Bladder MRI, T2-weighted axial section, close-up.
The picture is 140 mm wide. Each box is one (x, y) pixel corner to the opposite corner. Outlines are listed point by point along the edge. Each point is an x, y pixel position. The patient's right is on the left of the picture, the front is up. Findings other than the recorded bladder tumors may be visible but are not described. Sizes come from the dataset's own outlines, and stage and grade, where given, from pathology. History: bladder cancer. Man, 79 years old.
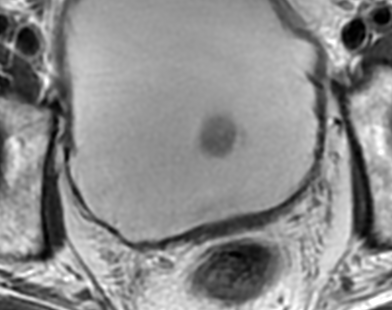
There is a mass, 21 x 16 mm on this image. It is larger on other slices.
On this image:
- Mass: outline 214,112 230,114 244,126 244,136 226,154 207,154 189,142 189,130 193,124